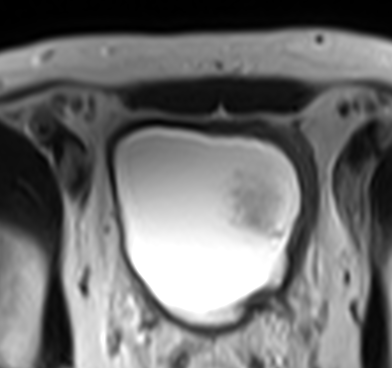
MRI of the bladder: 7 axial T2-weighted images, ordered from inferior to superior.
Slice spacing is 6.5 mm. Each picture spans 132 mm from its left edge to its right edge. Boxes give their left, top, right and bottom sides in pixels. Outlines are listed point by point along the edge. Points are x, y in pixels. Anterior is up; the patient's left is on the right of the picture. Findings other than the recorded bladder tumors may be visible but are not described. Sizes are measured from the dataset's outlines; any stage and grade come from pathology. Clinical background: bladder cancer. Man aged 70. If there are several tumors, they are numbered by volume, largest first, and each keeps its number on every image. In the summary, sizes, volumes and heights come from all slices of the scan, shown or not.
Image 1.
The slice passes just below the recorded tumor.
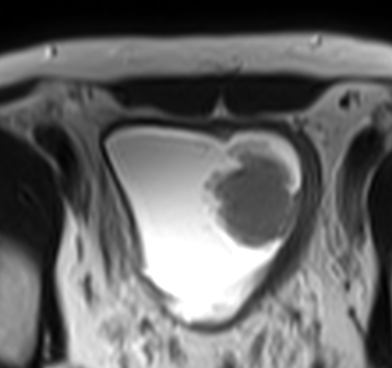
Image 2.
Two tumor areas are recorded; sizes are in this plane. Tumor (larger area) at box left=212, top=145, right=303, bottom=246: 35 x 30 mm. Tumor (smaller area) at box left=194, top=120, right=232, bottom=144: 14 x 8 mm.
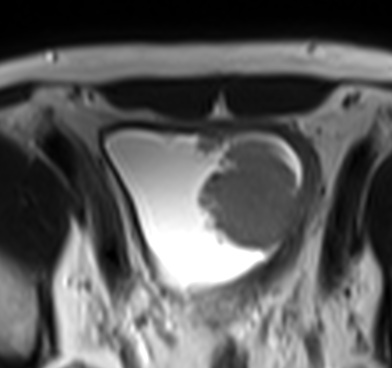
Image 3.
There are two recorded tumor areas on this image, sized in this plane. Tumor (larger area) at box left=198, top=141, right=299, bottom=250: 39 x 32 mm. Tumor (smaller area) at box left=198, top=127, right=225, bottom=151: 11 x 8 mm.
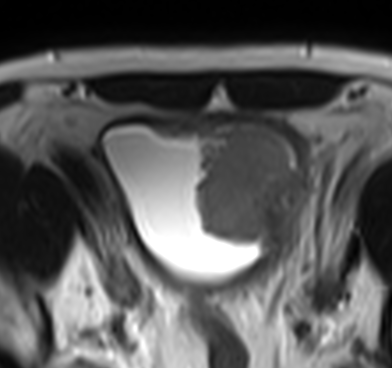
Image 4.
There are two recorded tumor areas on this image, sized in this plane. Tumor (larger area) at box left=198, top=127, right=303, bottom=239: 41 x 37 mm. Tumor (smaller area) at box left=152, top=117, right=218, bottom=133: 23 x 8 mm.
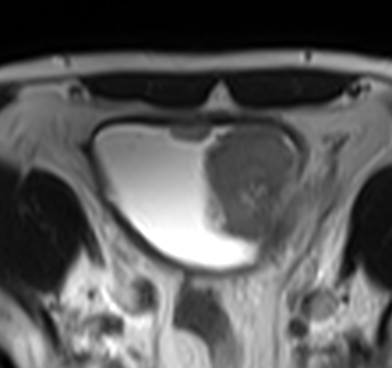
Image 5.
Two tumor areas are recorded; sizes are in this plane. Tumor (larger area) at box left=205, top=124, right=296, bottom=239: 40 x 30 mm. Tumor (smaller area) at box left=170, top=127, right=211, bottom=137: 14 x 5 mm.
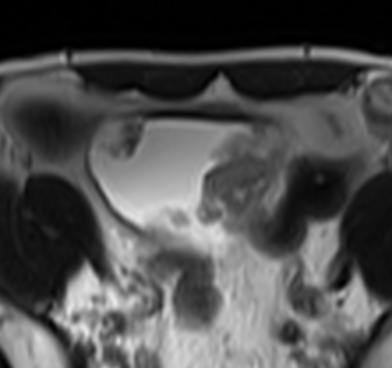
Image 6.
A bladder tumor measures 36 x 24 mm in this plane. It is larger on other slices. Position: bladder tumor box left=201, top=141, right=282, bottom=232.
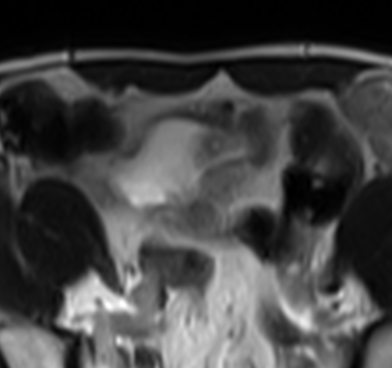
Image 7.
The slice passes just above the recorded tumor.
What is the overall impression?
There is one recorded bladder tumor. The tumor: 41 x 37 x 32 mm, about 27 mL; largest cross-section at or near image 4. Pathology recorded a high-grade, muscle-invasive tumor (pT2).